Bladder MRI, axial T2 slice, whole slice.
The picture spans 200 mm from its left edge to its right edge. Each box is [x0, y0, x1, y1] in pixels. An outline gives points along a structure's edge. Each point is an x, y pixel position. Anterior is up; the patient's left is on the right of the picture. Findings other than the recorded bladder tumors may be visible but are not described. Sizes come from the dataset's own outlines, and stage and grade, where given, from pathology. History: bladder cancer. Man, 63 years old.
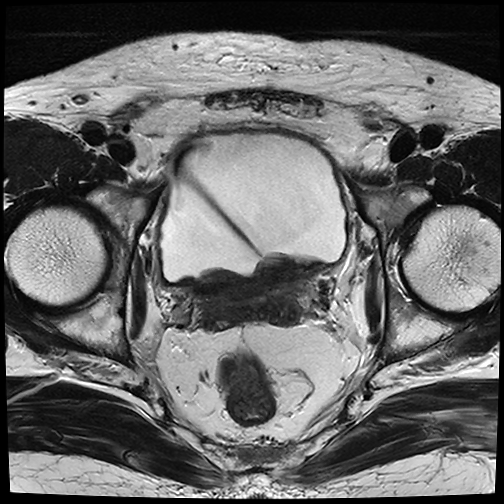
There is a tumor, 62 x 17 mm on this image. This slice lies below its largest section.
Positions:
- Tumor: box [173, 253, 326, 301]